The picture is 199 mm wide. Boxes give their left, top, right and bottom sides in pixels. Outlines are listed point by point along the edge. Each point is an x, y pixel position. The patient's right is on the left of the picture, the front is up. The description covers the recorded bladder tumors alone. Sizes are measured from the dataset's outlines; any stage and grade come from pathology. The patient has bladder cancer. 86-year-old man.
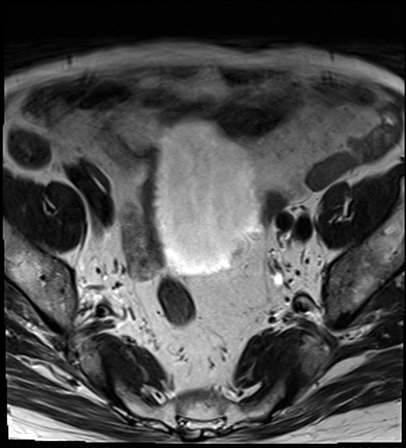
Bladder MRI, axial T2 slice, whole slice.
There is a mass on the patient's left, 20 x 6 mm on this image. Its largest section is on another slice.
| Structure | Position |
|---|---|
| mass | outline (248, 233) (255, 233) (240, 248) (242, 249) (240, 254) (230, 262) (230, 252) (235, 241) |